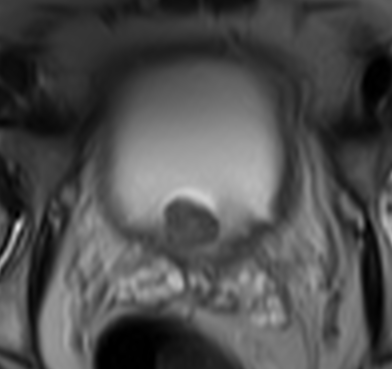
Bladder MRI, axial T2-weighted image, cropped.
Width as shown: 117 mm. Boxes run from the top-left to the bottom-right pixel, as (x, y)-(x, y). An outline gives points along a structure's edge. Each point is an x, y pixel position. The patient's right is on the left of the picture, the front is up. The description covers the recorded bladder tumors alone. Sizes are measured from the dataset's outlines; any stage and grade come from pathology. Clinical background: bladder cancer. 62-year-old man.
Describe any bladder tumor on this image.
There are two recorded tumor areas on this image, sized in this plane. Area 1: 20 x 17 mm. Area 2: 10 x 5 mm to the patient's left of the midline, below its largest section.
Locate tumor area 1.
Outline (173, 197) (193, 197) (209, 205) (217, 213) (217, 241) (169, 245) (157, 233) (157, 217).
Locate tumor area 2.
Box (267, 183)-(282, 214).
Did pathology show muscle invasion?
Pathology, the same for each: non-muscle-invasive, pT1, high grade.